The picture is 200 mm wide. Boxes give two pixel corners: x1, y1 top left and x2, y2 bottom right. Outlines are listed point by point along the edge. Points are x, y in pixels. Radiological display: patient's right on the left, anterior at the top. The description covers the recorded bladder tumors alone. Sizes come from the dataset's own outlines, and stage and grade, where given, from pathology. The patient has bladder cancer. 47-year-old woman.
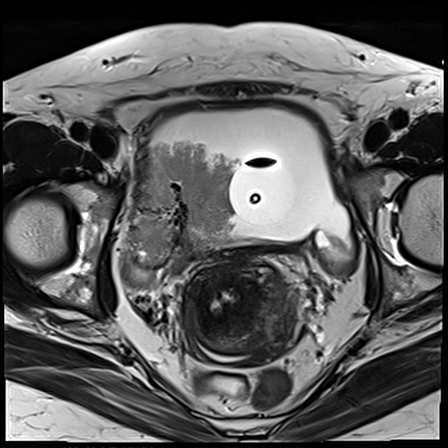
MRI of the bladder, T2-weighted axial section, whole slice.
Two tumor areas are recorded; sizes are in this plane. Area 1: 71 x 58 mm to the patient's right of the midline. Area 2: 22 x 14 mm on the patient's left.
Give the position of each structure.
Tumor area 1 lies at box x1=132 y1=140 x2=243 y2=279.
Tumor area 2: box x1=315 y1=228 x2=352 y2=266.
Pathology result: pTa, non-invasive papillary carcinoma; low grade.